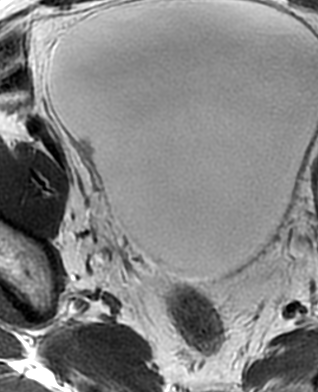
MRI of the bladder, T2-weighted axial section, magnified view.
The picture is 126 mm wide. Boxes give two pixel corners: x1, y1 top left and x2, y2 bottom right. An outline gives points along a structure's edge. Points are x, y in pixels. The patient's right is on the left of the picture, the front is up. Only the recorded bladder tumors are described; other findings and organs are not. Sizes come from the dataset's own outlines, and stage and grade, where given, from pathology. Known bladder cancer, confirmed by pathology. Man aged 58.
A mass on the patient's right measures 8 x 5 mm in this plane. Its largest section is on another slice.
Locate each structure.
Mass: box x1=79 y1=139 x2=91 y2=156.